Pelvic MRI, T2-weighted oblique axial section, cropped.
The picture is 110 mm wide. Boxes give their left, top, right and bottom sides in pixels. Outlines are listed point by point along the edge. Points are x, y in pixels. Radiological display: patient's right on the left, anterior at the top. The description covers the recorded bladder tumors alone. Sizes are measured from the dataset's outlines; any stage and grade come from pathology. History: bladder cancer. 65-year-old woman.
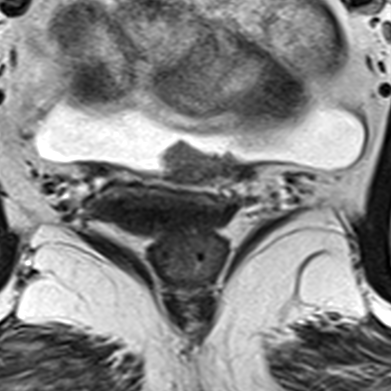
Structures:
- Tumor: outline (179, 139) (203, 152) (237, 154) (241, 161) (237, 168) (223, 172) (168, 174) (161, 168) (161, 157) (163, 150)
There is a tumor, 23 x 11 mm on this image.
Pathology recorded a high-grade, non-muscle-invasive tumor (pT1).